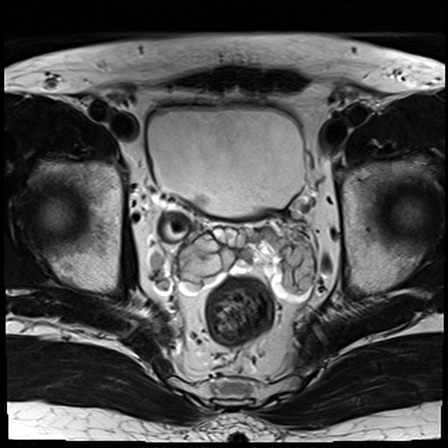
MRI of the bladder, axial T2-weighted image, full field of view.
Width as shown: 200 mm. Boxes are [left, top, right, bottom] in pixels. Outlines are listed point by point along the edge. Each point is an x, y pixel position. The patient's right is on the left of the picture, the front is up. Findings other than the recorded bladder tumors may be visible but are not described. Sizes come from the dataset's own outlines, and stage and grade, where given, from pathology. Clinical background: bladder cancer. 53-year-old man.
The tumor occupies box [192, 193, 210, 208].
A tumor measures 9 x 7 mm in this plane.
Pathology result: pT2, invading muscle; high grade.